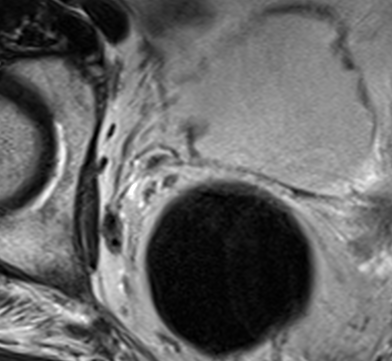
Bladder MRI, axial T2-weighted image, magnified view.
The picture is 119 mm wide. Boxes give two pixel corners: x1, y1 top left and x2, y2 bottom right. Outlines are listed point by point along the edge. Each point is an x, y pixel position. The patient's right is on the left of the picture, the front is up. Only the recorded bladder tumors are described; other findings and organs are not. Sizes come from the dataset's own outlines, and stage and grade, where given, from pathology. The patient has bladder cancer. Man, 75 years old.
A bladder mass is seen on the patient's right; it measures 1.1 x 0.9 cm on this slice.
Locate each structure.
Bladder mass: box x1=177 y1=115 x2=210 y2=145.
On pathology this was non-muscle-invasive (Ta, non-invasive papillary carcinoma) and high grade.